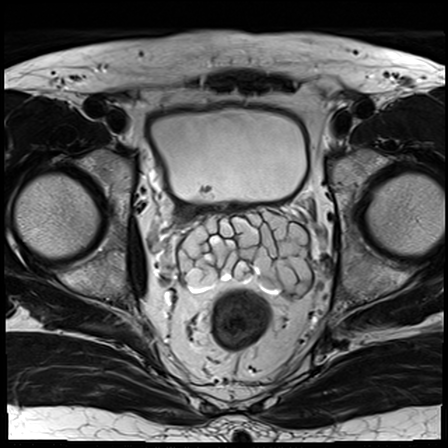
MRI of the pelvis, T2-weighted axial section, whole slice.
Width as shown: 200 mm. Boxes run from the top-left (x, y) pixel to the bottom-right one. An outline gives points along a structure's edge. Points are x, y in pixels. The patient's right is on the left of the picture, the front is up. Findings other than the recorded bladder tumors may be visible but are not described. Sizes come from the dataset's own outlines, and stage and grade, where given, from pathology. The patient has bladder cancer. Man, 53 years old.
The bladder mass lies at box (192, 186) to (212, 201).
There is a bladder mass, 10 x 8 mm on this image.
Recorded pathology: muscle-invasive, T2.